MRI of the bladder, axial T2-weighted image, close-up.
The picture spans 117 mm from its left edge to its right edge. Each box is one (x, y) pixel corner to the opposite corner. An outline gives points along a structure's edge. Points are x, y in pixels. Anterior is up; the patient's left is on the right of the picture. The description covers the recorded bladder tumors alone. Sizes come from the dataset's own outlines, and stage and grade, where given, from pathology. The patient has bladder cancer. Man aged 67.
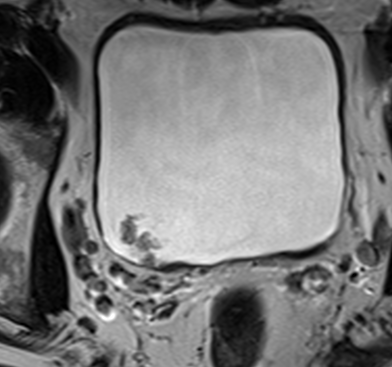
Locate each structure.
The bladder mass occupies box (121, 213) to (160, 266).
A bladder mass is seen to the patient's right of the midline; it measures 18 x 11 mm on this slice.
Pathology result: pTa, non-invasive papillary carcinoma; low grade.